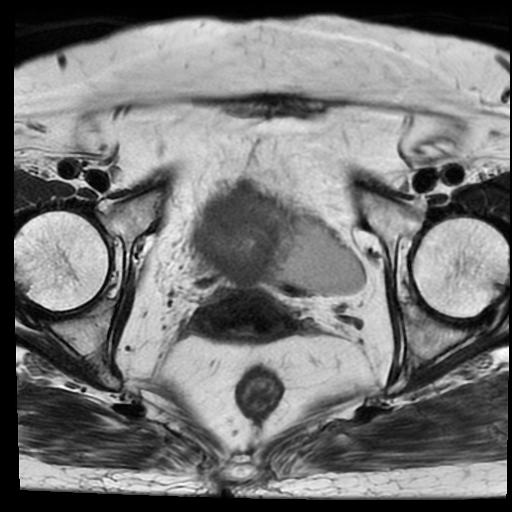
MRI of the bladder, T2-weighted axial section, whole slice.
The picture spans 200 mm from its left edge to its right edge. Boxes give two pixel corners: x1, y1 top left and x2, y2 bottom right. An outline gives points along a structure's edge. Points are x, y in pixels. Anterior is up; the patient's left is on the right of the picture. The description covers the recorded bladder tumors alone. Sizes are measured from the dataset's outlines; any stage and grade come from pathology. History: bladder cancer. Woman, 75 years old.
There is a tumor, 41 x 37 mm on this image.
The tumor occupies outline 233,183 253,189 290,225 290,248 279,270 251,282 232,281 191,242 210,193.
On pathology this was muscle-invasive (T3, invading perivesical tissue) and high grade.